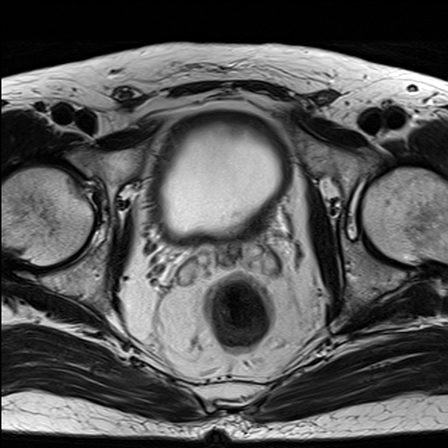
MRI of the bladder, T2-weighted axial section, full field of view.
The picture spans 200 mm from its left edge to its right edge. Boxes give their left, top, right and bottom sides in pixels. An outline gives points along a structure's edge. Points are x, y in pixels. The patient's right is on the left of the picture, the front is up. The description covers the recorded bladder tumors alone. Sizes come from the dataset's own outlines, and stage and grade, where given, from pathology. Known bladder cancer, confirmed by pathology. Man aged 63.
A bladder mass is seen; it measures 5 x 3 mm on this slice. This slice lies below its largest section.
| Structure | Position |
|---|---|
| bladder mass | box left=232, top=210, right=241, bottom=216 |